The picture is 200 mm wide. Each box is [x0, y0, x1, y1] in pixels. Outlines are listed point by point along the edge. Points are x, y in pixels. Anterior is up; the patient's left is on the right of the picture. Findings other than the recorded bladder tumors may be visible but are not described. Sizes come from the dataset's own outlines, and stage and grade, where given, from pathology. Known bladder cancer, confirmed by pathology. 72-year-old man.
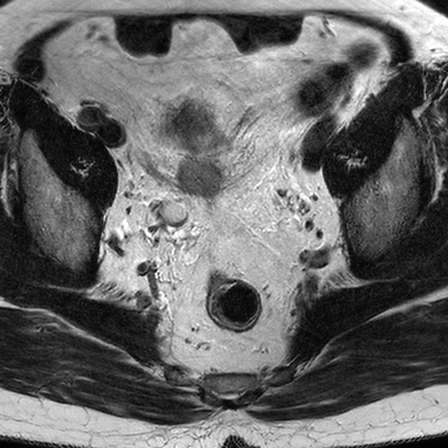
Pelvic MRI, axial T2-weighted image, whole slice.
Findings: There is a bladder tumor, 2.4 x 1.9 cm on this image. Its largest section is on another slice.
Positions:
- Bladder tumor: outline 183,158 205,159 212,162 221,173 222,183 212,198 191,195 179,184 176,166 179,160